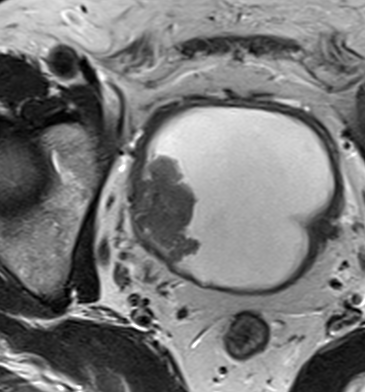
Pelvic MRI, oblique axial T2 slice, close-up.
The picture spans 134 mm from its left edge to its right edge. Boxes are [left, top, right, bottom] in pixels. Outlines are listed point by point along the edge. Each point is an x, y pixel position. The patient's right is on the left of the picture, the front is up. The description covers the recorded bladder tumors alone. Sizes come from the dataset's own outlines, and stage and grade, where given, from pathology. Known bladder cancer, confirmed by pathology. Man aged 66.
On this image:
- Mass: box [133, 155, 197, 257]
There is a mass on the patient's right, 38 x 24 mm on this image.
Pathology recorded a low-grade, non-muscle-invasive tumor (pTa).